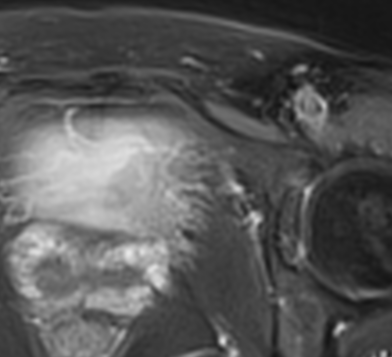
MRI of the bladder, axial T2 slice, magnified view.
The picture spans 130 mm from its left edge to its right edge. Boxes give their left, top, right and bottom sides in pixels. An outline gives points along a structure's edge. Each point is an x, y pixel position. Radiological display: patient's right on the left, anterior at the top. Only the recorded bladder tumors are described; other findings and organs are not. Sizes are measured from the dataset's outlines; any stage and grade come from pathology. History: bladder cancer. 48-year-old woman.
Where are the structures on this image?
The bladder mass lies at outline (152, 148) (184, 159) (177, 180) (188, 206) (184, 223) (177, 231) (152, 231) (130, 223) (102, 206) (102, 195) (116, 173) (134, 155).
A bladder mass on the patient's left measures 33 x 30 mm in this plane.
Recorded pathology: muscle-invasive, T2.